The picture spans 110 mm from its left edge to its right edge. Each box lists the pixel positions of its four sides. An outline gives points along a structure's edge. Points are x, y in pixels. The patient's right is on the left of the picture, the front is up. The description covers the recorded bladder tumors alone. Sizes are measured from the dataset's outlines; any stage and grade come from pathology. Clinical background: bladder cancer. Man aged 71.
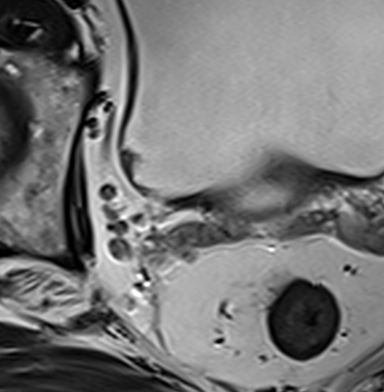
Bladder MRI, axial T2 slice, magnified view.
A bladder tumor is seen to the patient's right of the midline; it measures 9 x 7 mm on this slice.
The bladder tumor lies at box left=123, top=147, right=141, bottom=174.
Recorded pathology: non-muscle-invasive, Ta.